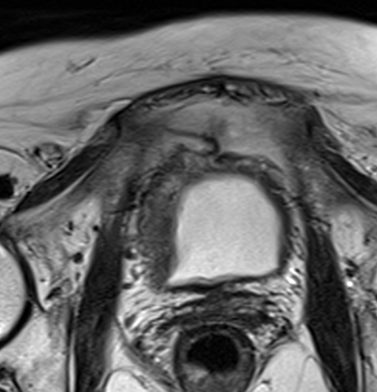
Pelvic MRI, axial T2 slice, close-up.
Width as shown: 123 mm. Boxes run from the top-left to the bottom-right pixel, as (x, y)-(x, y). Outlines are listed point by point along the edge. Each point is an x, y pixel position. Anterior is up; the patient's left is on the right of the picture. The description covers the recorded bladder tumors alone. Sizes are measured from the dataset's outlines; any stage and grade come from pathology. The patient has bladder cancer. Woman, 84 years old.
There is a tumor, 32 x 13 mm on this image. It is larger on other slices.
Tumor: outline (182, 194) (186, 194) (186, 200) (175, 234) (179, 271) (173, 272) (169, 282) (154, 286) (154, 253) (161, 226) (161, 211) (171, 202) (177, 204).